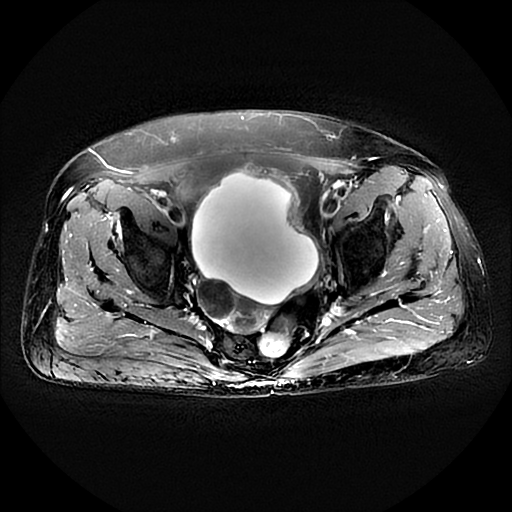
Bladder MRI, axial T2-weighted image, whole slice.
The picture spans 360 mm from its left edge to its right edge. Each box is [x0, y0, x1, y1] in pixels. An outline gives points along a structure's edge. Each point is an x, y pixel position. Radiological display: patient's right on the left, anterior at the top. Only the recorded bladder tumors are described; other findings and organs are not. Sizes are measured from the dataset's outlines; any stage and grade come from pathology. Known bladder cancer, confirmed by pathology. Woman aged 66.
Findings: A tumor is seen mainly on the patient's left; it measures 64 x 21 mm on this slice.
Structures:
- Tumor: outline 245,163 255,163 271,167 286,175 286,178 299,196 299,202 296,205 300,210 300,227 303,232 297,231 285,215 286,209 291,204 290,197 293,195 292,193 288,189 280,187 270,178 265,180 249,173 244,168
On pathology this was muscle-invasive (T2, invading muscle) and high grade.